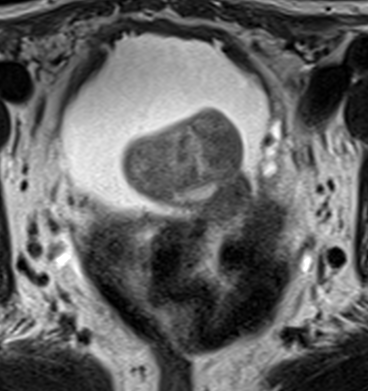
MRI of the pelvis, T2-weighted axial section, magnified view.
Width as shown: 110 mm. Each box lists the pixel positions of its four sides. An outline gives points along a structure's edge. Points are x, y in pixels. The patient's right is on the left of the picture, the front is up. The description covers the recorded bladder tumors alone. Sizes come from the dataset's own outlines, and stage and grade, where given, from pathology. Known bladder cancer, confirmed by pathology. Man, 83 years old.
A bladder tumor is seen to the patient's left of the midline; it measures 20 x 10 mm on this slice.
The bladder tumor lies at outline (243, 172) (250, 181) (250, 206) (225, 220) (208, 223) (199, 218) (210, 199) (220, 189) (235, 183).
Pathology result: pTa, non-invasive papillary carcinoma; low grade.